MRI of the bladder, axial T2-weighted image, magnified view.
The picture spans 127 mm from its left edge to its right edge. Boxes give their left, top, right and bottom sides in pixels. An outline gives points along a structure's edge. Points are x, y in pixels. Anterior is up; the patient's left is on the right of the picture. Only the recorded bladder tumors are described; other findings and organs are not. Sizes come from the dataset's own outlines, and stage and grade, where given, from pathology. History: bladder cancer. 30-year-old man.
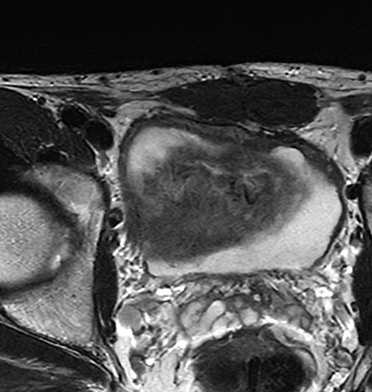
There is a bladder mass to the patient's right of the midline, 34 x 28 mm on this image.
Bladder mass: outline (192, 172) (203, 174) (233, 200) (236, 227) (222, 247) (197, 257) (163, 261) (146, 246) (147, 233) (162, 203).
Pathology recorded a high-grade, muscle-invasive tumor (pT3).